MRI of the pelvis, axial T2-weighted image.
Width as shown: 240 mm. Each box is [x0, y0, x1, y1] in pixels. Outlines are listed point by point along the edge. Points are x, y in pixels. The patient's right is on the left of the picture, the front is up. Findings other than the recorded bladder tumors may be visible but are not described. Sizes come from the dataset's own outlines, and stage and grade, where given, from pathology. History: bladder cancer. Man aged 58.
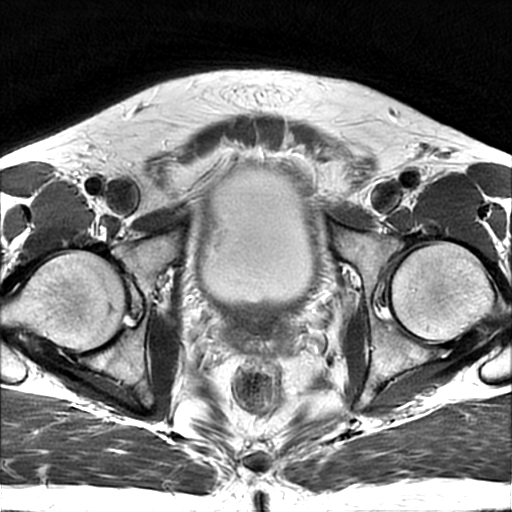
A mass to the patient's right of the midline measures 2.5 x 0.8 cm in this plane. Its largest section is on another slice.
Mass: box [198, 209, 219, 261].